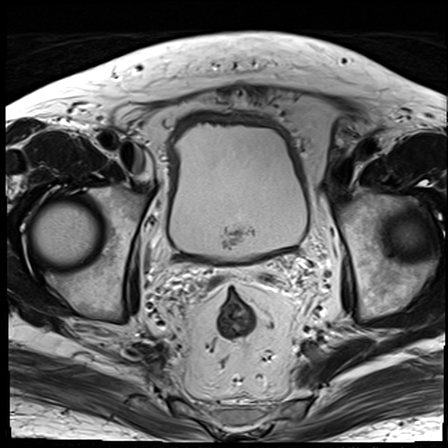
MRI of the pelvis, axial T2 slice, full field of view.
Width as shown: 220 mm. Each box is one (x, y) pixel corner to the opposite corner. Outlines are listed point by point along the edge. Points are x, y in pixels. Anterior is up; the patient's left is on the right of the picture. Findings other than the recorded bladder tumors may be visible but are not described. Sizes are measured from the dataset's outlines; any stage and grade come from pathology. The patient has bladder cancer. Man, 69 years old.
A bladder tumor measures 20 x 12 mm in this plane. This slice lies above its largest section.
Bladder tumor: box (218, 227) to (255, 250).